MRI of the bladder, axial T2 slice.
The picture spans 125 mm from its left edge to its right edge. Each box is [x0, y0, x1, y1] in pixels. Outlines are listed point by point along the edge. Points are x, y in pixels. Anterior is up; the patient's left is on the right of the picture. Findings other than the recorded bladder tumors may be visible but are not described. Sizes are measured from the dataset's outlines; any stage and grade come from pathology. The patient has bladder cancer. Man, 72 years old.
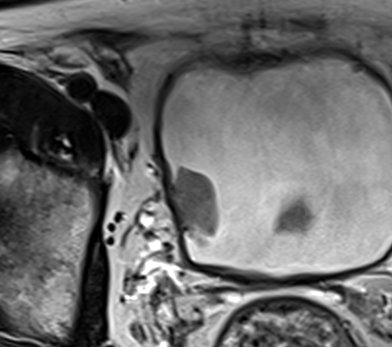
There is a bladder mass to the patient's right of the midline, 28 x 15 mm on this image.
The bladder mass occupies outline 180,167 198,175 206,175 214,186 218,231 214,235 204,235 210,243 206,247 198,247 194,243 175,212 171,188 176,184.
Recorded pathology: non-muscle-invasive, T1.